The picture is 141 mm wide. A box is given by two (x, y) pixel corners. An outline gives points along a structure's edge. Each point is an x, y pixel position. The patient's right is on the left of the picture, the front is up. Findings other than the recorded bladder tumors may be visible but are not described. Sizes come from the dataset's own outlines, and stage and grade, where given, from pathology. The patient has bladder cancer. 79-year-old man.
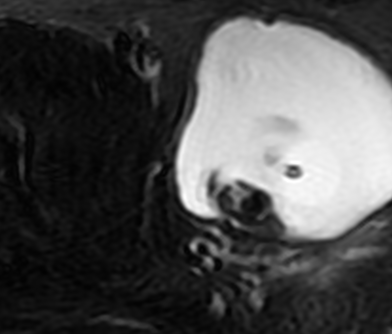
Pelvic MRI, T2-weighted axial section.
There is a tumor, 34 x 18 mm on this image. Its largest section is on another slice.
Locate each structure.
The tumor occupies outline (215, 173) (213, 194) (217, 196) (226, 185) (236, 211) (240, 200) (249, 194) (236, 181) (272, 194) (257, 221) (260, 222) (272, 213) (283, 224) (281, 236) (257, 238) (240, 230) (243, 224) (230, 221) (219, 200) (209, 196) (207, 183).